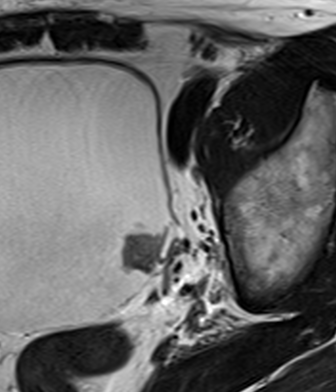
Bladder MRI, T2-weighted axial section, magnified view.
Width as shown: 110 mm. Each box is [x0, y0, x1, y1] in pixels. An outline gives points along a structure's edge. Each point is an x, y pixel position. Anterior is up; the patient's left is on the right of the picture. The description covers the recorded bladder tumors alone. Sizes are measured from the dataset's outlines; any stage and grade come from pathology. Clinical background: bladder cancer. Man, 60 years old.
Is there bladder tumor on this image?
There is a bladder mass to the patient's left of the midline, 22 x 16 mm on this image.
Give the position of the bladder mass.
Outline 134,222 144,224 152,234 165,224 169,228 157,261 148,274 140,270 127,274 115,266 121,261 123,238 119,236 127,234.
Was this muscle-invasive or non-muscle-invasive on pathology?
On pathology this was non-muscle-invasive (Ta, non-invasive papillary carcinoma) and low grade.